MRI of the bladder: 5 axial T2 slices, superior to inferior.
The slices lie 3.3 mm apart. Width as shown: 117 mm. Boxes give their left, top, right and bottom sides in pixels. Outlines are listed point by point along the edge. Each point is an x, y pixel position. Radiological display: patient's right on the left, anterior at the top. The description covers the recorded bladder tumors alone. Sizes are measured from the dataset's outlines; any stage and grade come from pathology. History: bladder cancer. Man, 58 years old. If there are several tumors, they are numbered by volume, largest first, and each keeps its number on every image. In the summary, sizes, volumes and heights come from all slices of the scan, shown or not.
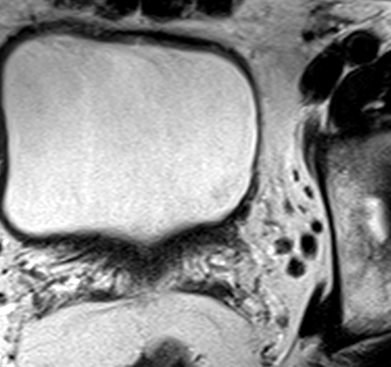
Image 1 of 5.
The slice passes just above the recorded tumor.
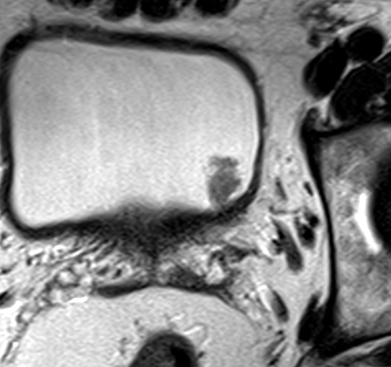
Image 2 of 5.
A mass on the patient's left measures 17 x 12 mm in this plane. Position: mass box left=205, top=152, right=239, bottom=206.
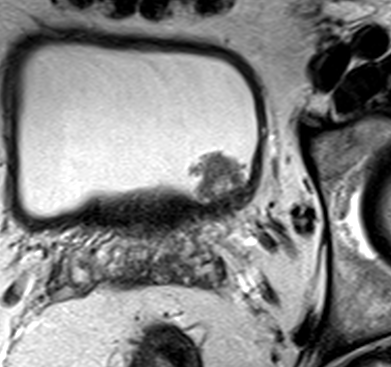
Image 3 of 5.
A mass is seen on the patient's left; it measures 19 x 15 mm on this slice. Position: mass box left=188, top=152, right=247, bottom=199.
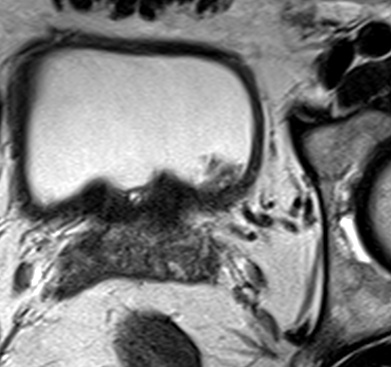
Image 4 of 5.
There is a mass on the patient's left, 16 x 14 mm on this image. Position: mass box left=192, top=150, right=241, bottom=191.
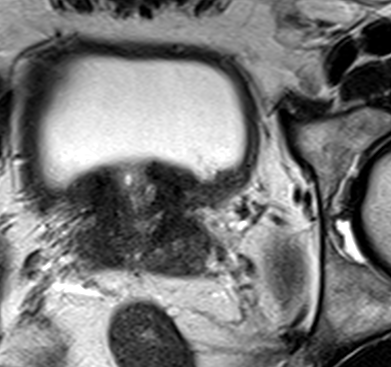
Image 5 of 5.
The slice passes just below the recorded tumor.
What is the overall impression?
There is one recorded bladder tumor. The tumor: 19 x 15 mm to the patient's left of the midline; largest cross-section at or near image 3. Pathology: non-muscle-invasive bladder cancer, pTa, low grade.